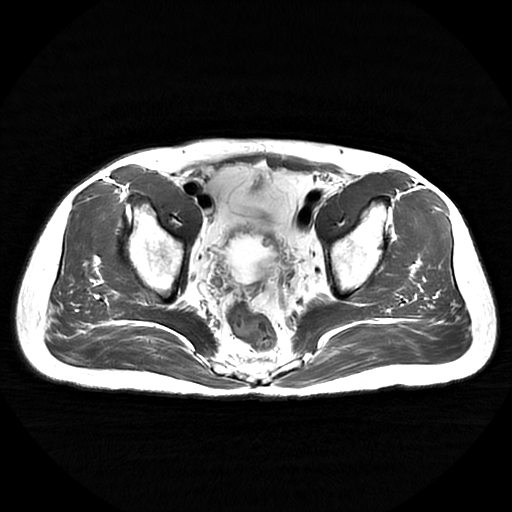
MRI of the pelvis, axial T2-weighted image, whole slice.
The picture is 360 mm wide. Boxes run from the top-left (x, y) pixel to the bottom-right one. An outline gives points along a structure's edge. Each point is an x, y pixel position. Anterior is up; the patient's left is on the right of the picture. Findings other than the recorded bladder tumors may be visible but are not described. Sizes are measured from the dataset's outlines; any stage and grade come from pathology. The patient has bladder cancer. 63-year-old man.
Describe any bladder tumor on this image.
There is a tumor, 8 x 8 mm on this image.
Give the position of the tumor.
Box (261, 238) to (271, 247).
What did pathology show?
Pathology: non-muscle-invasive bladder cancer, pTa, high grade.